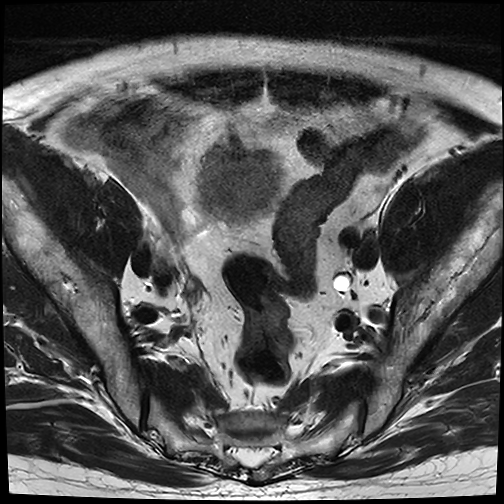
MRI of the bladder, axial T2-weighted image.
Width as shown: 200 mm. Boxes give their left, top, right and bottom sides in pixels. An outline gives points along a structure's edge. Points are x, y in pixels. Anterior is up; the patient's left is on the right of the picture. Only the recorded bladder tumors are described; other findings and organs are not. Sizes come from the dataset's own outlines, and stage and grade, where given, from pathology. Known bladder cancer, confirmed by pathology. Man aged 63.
The tumor occupies box left=198, top=144, right=282, bottom=224.
A tumor is seen; it measures 3.7 x 3.4 cm on this slice. Its largest section is on another slice.